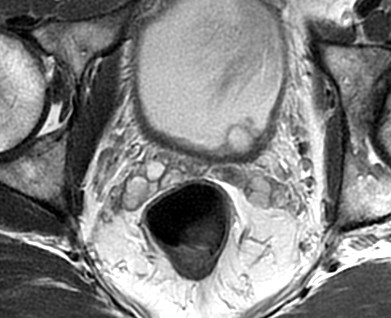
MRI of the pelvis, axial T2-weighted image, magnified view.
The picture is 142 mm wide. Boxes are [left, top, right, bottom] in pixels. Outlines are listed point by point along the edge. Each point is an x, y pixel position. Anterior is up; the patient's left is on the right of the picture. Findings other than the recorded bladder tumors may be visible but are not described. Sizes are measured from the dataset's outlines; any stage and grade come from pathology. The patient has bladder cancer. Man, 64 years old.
There is a bladder tumor, 25 x 8 mm on this image.
[{"name": "bladder tumor", "at": "outline 173,137 186,137 209,149 219,149 226,143 238,155 222,158 197,156 174,142 171,139"}]
Recorded pathology: muscle-invasive, T2.